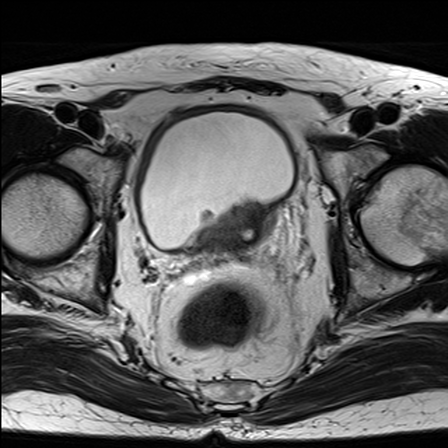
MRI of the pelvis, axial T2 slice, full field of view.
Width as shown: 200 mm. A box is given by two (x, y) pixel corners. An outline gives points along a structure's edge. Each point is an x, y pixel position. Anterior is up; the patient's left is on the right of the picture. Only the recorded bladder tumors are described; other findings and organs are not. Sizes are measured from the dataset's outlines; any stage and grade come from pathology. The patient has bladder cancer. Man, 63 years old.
There is a bladder tumor, 47 x 26 mm on this image.
The bladder tumor lies at outline (241, 196) (254, 198) (263, 205) (269, 203) (270, 207) (276, 206) (277, 221) (262, 244) (251, 249) (221, 254) (203, 249) (189, 254) (179, 247) (199, 223) (200, 210) (212, 210) (216, 217) (228, 210).
Pathology: muscle-invasive bladder cancer, pT2, high grade.